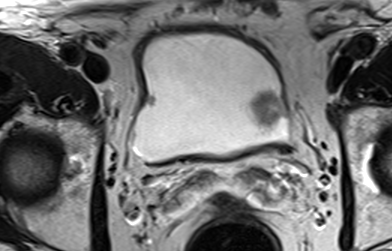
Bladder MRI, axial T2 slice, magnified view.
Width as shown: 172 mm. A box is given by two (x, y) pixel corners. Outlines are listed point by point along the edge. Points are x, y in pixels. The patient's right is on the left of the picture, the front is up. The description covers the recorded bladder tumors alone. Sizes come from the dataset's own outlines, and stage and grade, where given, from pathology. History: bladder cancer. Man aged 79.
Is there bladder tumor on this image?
Two tumor areas are recorded; sizes are in this plane. Area 1: 20 x 18 mm to the patient's left of the midline. Area 2: 5 x 4 mm to the patient's right of the midline.
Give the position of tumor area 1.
Box (246, 90)-(288, 129).
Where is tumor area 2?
Box (147, 94)-(156, 104).
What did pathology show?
Pathology, the same for each: non-muscle-invasive, pTa, low grade.